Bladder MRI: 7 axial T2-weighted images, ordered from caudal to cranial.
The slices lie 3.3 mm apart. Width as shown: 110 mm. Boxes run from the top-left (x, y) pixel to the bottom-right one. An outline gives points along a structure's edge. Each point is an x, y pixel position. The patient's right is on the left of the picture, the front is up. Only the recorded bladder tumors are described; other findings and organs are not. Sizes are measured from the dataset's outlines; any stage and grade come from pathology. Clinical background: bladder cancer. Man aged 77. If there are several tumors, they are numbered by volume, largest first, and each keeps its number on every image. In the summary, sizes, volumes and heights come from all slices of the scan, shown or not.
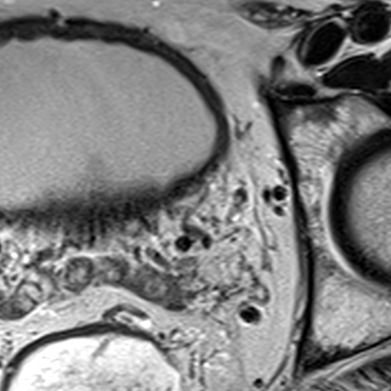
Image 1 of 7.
The slice passes just below the recorded tumor.
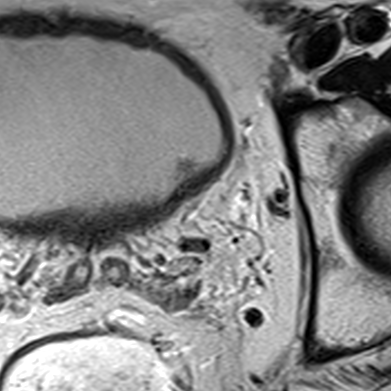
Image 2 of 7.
There is a bladder mass to the patient's left of the midline, 9 x 8 mm on this image. It is larger on other slices. Position: bladder mass box (174, 156) to (202, 179).
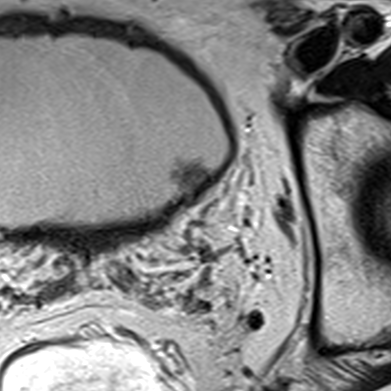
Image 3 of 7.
A bladder mass to the patient's left of the midline measures 13 x 12 mm in this plane. Position: bladder mass box (167, 156) to (211, 193).
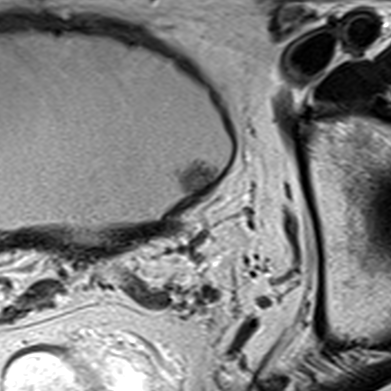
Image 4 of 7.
There is a bladder mass on the patient's left, 15 x 11 mm on this image. Position: bladder mass box (167, 156) to (220, 195).
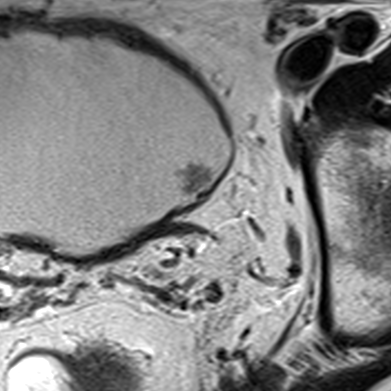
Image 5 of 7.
A bladder mass to the patient's left of the midline measures 12 x 11 mm in this plane. Position: bladder mass box (174, 158) to (217, 195).
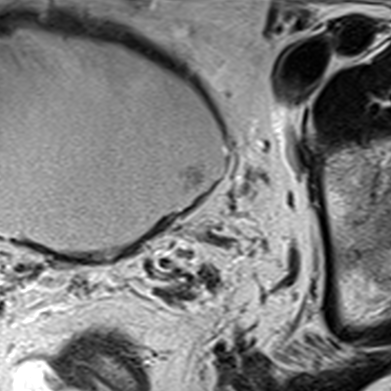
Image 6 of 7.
There is a bladder mass to the patient's left of the midline, 11 x 8 mm on this image. Position: bladder mass box (178, 158) to (204, 193).
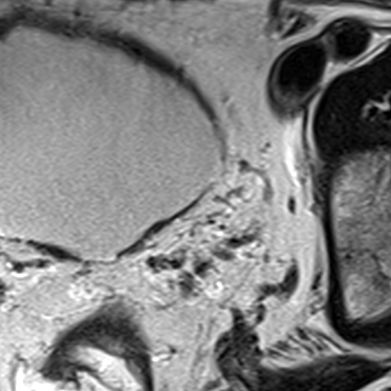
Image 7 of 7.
This image lies above the recorded tumor.
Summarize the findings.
There is one recorded bladder tumor. The tumor: 15 x 11 x 16 mm to the patient's left of the midline; largest cross-section at or near image 4. Pathology result: pTa, non-invasive papillary carcinoma; low grade.